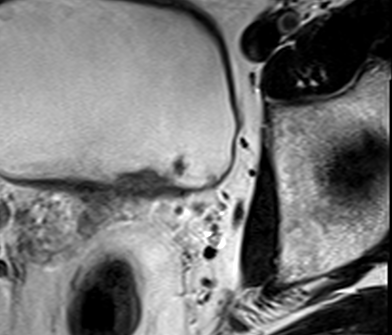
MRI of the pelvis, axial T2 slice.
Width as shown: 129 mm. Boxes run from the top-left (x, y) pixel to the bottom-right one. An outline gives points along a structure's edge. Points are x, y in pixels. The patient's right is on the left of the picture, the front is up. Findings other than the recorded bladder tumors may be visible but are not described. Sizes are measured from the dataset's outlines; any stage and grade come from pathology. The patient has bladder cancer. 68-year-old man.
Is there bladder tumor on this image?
Two tumor areas are recorded; sizes are in this plane. Area 1: 2.2 x 0.8 cm. Area 2: 8 x 4 mm to the patient's left of the midline.
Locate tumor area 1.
Outline 147,166 145,168 149,171 154,171 175,183 162,187 145,187 111,181 113,173.
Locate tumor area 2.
Box (175, 154) to (183, 176).
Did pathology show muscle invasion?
Pathology result: pT1, invading subepithelial connective tissue; high grade.